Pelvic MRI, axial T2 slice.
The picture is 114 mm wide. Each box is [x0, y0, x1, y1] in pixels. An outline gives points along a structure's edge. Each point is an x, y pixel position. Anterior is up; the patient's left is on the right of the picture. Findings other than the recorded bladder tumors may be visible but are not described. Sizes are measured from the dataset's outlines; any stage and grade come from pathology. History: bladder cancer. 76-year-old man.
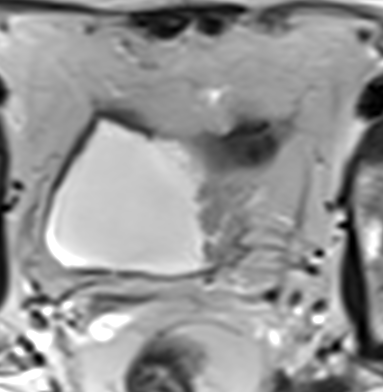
There is a tumor, 26 x 13 mm on this image. This slice lies above its largest section.
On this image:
- Tumor: outline 206,179 214,183 222,206 237,226 222,245 218,261 210,261 206,257 206,230 199,218 199,206 195,203